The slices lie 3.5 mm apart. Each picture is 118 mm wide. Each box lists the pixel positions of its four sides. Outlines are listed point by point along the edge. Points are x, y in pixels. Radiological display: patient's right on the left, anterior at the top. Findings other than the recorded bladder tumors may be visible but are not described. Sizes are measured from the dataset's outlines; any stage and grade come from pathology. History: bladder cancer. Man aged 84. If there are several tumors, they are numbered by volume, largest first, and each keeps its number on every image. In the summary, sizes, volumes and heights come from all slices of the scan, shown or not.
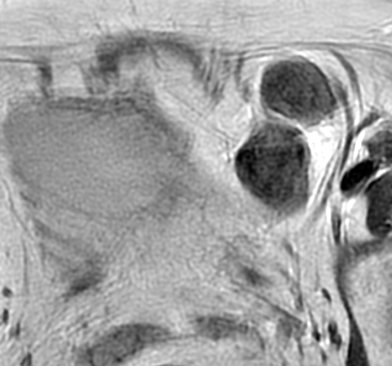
MRI of the bladder: 4 axial T2-weighted images, ordered from superior to inferior.
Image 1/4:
This image lies above the recorded tumor.
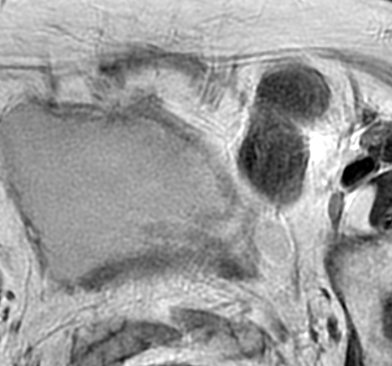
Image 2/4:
There is a bladder mass, 24 x 10 mm on this image. Position: bladder mass box left=141, top=219, right=220, bottom=247.
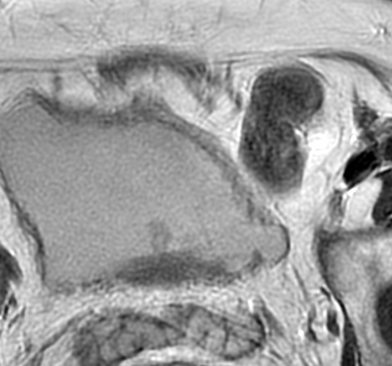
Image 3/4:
A bladder mass measures 23 x 11 mm in this plane. Position: bladder mass box left=147, top=211, right=213, bottom=258.
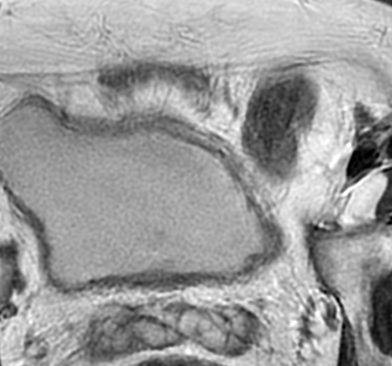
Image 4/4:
This image lies below the recorded tumor.
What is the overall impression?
- There is one recorded bladder tumor.
- The tumor: 24 x 10 mm; largest cross-section at or near image 2.
- Recorded pathology: non-muscle-invasive, T1.